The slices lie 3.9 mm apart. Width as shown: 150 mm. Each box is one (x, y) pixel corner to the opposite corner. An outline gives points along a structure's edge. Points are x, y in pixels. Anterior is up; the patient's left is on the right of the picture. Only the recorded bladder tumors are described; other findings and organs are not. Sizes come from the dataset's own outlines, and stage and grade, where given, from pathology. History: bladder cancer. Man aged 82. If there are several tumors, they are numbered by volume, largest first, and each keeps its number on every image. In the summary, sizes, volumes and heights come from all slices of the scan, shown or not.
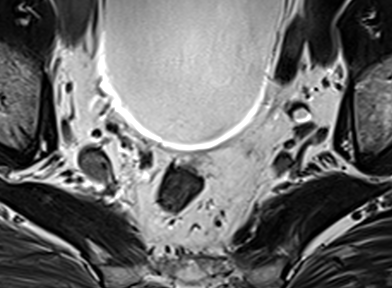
Pelvic MRI: 10 axial T2-weighted images, ordered from cranial to caudal.
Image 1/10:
This image lies above the recorded tumors.
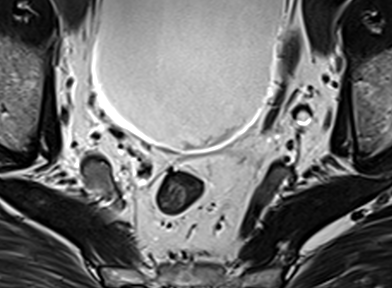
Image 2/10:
Tumor 1 at outline 242,119 245,119 245,124 228,139 213,148 197,153 182,149 184,148 182,141 199,144 201,137 203,139 211,137 215,143 228,127 239,125: 28 x 8 mm, above its largest section.
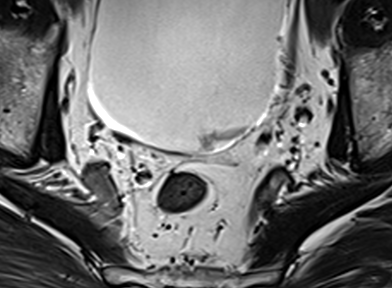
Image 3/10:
Tumor 1 at box (195, 125) to (247, 152): 22 x 9 mm, largest section on another slice.
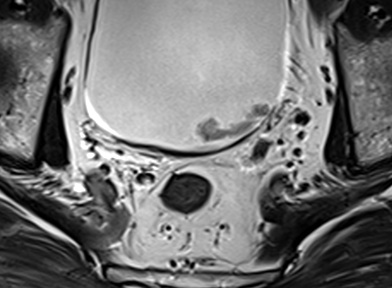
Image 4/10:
Tumor 1 at outline 261,103 271,107 268,113 251,129 235,137 203,144 201,137 194,134 196,124 209,115 221,122 221,129 227,129 230,124 242,122 252,112 252,108: 32 x 12 mm.
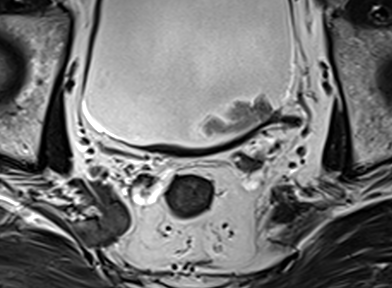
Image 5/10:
Tumor 1 at box (200, 91) to (273, 138): 30 x 13 mm.
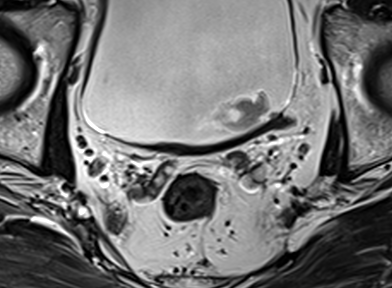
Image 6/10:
Two tumor areas are recorded; sizes are in this plane. Tumor 1 (larger area) at box (224, 91) to (270, 134): 21 x 14 mm. Tumor 1 (smaller area) at box (269, 111) to (280, 119): 5 x 4 mm on the patient's left.
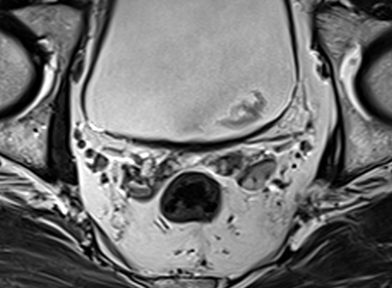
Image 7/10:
Tumor 1 at outline 251,88 257,88 266,101 261,110 261,117 235,131 215,124 218,119 223,119 230,112 230,107 233,103 239,103 245,98 251,103 256,98: 22 x 13 mm.
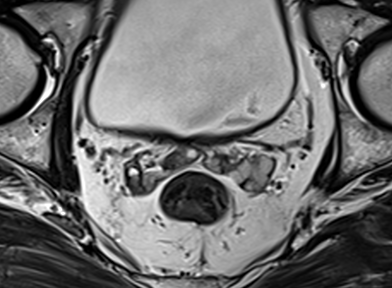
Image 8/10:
Tumor 1 at outline 252,91 257,93 257,103 261,107 261,113 249,124 239,125 220,124 225,115 244,110 247,105 247,96: 19 x 10 mm, largest section on another slice.
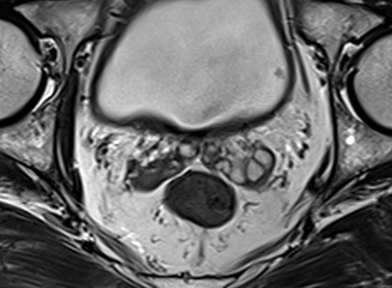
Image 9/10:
There are three recorded tumor areas on this image, sized in this plane. Tumor 1 (larger area) at box (218, 106) to (253, 119): 14 x 5 mm, larger on other slices. Tumor 1 (smaller area) at box (274, 67) to (287, 78): 6 x 5 mm on the patient's left. Tumor 2 at box (274, 67) to (283, 78): 5 x 4 mm on the patient's left. Some of the recorded areas overlap.
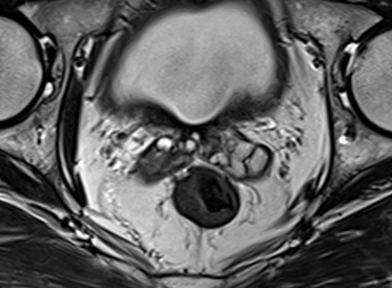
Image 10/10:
This image lies below the recorded tumors.
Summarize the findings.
There are two recorded bladder tumors. Tumor 1: 30 x 13 x 31 mm, about 5 mL; largest cross-section at or near image 5. Tumor 2: 5 x 4 mm on the patient's left; largest cross-section at or near image 9. Each is recorded as non-muscle-invasive (pTa), low grade.